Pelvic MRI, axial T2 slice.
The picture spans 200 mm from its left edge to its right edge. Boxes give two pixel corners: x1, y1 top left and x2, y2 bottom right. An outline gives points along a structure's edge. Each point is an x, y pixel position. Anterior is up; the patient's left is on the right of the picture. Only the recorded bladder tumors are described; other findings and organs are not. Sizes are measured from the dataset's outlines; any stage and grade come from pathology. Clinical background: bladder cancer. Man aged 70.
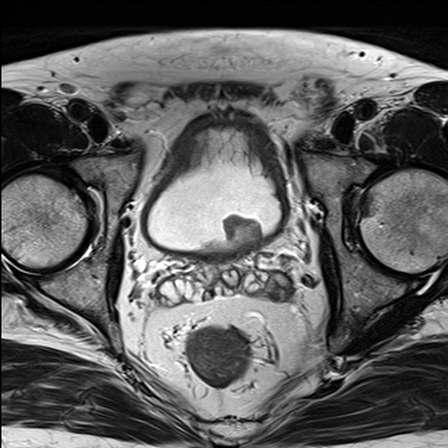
A mass measures 26 x 16 mm in this plane.
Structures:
- Mass: outline 234,213 242,219 254,217 261,228 261,238 238,247 206,248 206,244 227,240 223,231 223,217
On pathology this was non-muscle-invasive (T1, invading subepithelial connective tissue) and high grade.